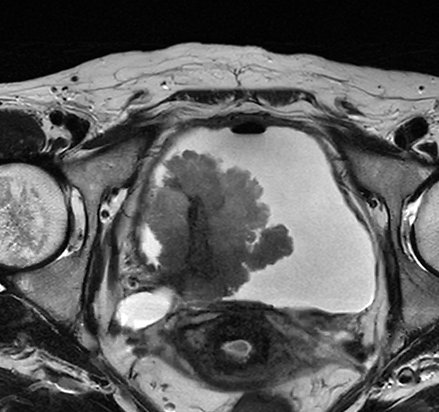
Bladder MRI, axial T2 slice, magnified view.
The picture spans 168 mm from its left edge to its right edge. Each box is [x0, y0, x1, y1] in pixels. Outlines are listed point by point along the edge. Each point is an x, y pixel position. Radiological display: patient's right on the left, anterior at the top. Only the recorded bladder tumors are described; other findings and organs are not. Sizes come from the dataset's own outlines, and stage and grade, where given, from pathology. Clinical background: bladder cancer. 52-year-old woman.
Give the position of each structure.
The bladder mass lies at outline 180,151 207,154 256,178 266,220 283,223 292,239 286,258 215,300 182,299 156,271 157,243 147,204 161,186 161,166.
There is a bladder mass, 6.0 x 5.5 cm on this image.
Pathology: muscle-invasive bladder cancer, pT2, high grade.